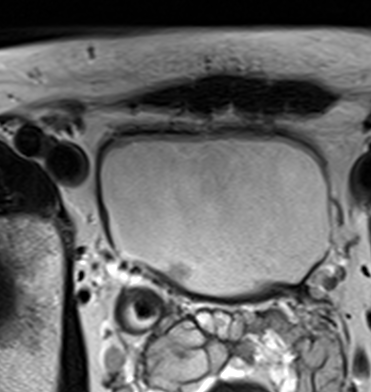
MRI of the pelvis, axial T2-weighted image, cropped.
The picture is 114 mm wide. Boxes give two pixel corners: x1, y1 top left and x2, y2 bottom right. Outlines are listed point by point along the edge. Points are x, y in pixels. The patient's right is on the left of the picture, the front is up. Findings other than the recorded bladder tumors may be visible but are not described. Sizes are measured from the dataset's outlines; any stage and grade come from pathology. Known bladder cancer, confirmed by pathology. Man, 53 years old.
A bladder mass is seen; it measures 9 x 7 mm on this slice.
The bladder mass occupies box x1=165 y1=261 x2=193 y2=282.
Pathology recorded a high-grade, muscle-invasive tumor (pT2).